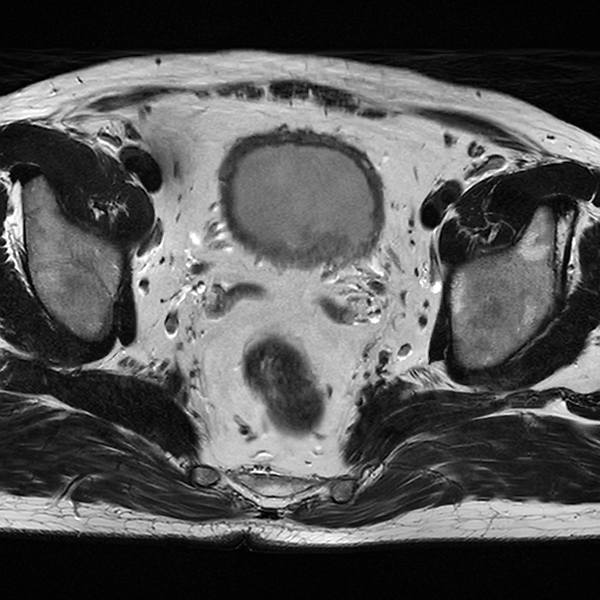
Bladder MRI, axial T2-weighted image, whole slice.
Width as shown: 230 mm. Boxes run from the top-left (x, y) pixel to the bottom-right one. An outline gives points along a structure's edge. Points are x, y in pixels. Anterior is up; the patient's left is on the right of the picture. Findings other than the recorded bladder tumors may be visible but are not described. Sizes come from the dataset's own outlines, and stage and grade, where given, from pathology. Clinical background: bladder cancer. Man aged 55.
A bladder tumor is seen; it measures 2.1 x 1.4 cm on this slice. Its largest section is on another slice.
Positions:
- Bladder tumor: box (299, 219) to (353, 251)